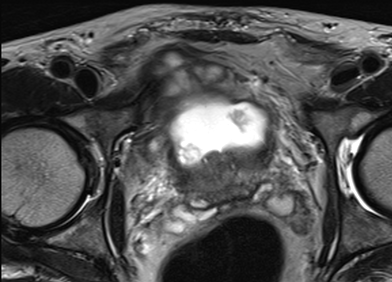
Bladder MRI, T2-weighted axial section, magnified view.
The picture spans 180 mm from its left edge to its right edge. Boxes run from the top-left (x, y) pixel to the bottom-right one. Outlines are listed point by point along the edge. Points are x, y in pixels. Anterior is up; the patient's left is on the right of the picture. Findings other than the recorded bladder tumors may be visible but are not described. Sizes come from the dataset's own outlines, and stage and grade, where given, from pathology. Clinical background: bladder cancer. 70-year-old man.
Two tumor areas are recorded; sizes are in this plane. Area 1: 16 x 11 mm, below its largest section. Area 2: 13 x 12 mm.
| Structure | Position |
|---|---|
| tumor area 1 | outline 174,135 198,144 203,151 200,155 189,162 182,160 178,156 174,145 |
| tumor area 2 | box (227, 107) to (253, 132) |